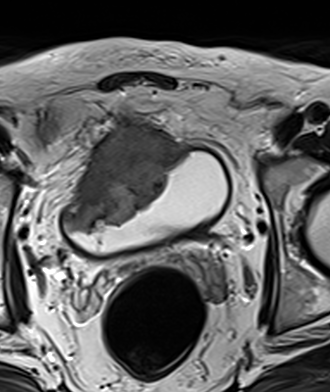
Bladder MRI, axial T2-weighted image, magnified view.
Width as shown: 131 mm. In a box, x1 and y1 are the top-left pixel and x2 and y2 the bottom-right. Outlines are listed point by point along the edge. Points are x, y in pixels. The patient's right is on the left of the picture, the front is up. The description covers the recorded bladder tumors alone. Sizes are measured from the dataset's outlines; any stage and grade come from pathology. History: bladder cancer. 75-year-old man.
There is a bladder mass, 60 x 36 mm on this image.
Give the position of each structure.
The bladder mass occupies outline 125,118 175,130 189,142 190,156 140,213 118,227 78,232 63,220 68,195 94,140.
Pathology recorded a high-grade, muscle-invasive tumor (pT3).